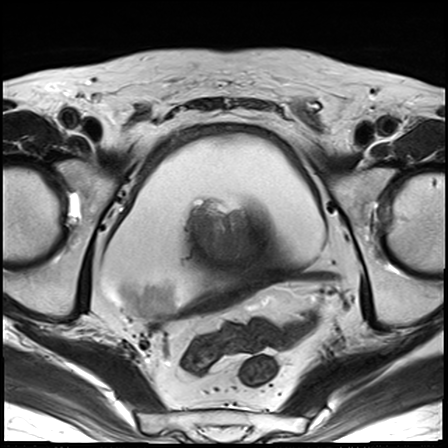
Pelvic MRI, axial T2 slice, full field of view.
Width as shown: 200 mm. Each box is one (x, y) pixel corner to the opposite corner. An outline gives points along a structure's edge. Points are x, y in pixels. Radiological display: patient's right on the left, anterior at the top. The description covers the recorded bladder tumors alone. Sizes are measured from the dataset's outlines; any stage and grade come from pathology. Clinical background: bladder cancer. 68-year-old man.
There is a bladder tumor on the patient's right, 28 x 19 mm on this image.
On this image:
- Bladder tumor: outline 168,280 177,286 175,301 170,314 135,318 116,297 116,290 128,282 133,282 137,286 150,286
Pathology result: pTa, non-invasive papillary carcinoma; low grade.